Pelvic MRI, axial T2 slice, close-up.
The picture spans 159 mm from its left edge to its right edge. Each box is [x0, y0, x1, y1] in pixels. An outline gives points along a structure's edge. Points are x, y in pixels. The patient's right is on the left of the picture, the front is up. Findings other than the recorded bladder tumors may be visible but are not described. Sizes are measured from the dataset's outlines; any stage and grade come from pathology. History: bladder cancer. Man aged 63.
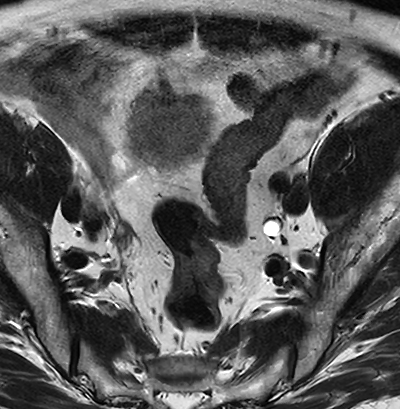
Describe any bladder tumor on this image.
A mass measures 3.7 x 3.4 cm in this plane. Its largest section is on another slice.
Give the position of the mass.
Outline 147,89 201,96 212,114 203,147 166,169 142,167 128,139 138,94.